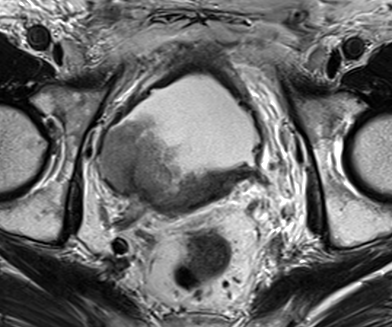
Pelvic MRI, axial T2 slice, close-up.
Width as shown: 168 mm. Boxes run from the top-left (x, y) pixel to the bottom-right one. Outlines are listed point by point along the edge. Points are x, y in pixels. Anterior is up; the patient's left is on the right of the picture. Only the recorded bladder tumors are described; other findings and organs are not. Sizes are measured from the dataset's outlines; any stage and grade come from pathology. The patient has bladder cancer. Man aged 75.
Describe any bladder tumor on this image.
A tumor measures 70 x 44 mm in this plane.
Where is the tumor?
Outline 137,112 150,112 155,121 144,136 150,131 168,147 179,144 175,158 179,178 204,174 206,168 232,171 244,162 254,172 238,177 226,194 169,216 133,185 115,187 92,162 108,133.
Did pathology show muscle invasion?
Pathology recorded a high-grade, muscle-invasive tumor (pT2).